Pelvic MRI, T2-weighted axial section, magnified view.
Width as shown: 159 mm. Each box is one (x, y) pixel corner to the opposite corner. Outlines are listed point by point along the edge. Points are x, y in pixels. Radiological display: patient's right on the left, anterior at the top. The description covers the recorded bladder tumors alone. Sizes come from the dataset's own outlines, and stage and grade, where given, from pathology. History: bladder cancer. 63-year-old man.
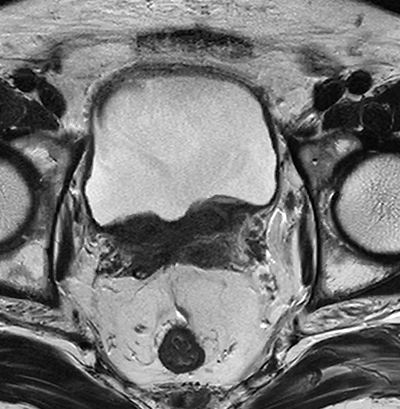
The bladder tumor lies at box (99, 195) to (266, 250).
A bladder tumor measures 6.7 x 1.8 cm in this plane. It is larger on other slices.